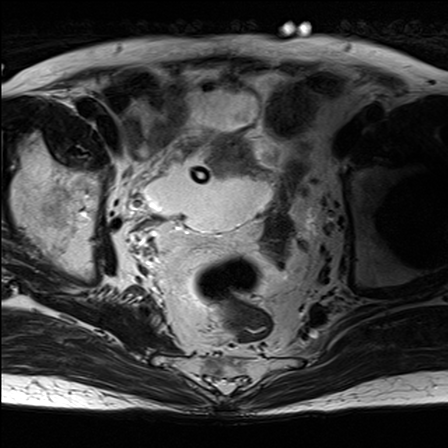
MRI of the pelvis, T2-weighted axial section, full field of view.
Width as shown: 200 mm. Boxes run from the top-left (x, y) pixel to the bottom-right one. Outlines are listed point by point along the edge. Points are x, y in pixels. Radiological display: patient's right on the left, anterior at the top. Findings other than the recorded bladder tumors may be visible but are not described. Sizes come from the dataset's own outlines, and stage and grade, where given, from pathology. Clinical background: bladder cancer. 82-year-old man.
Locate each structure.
The bladder tumor lies at outline 242,128 256,160 265,168 275,170 279,181 258,179 247,175 231,175 220,179 214,175 207,164 212,142 220,133 234,133.
There is a bladder tumor, 3.5 x 2.6 cm on this image.
Pathology result: pT2, invading muscle; high grade.